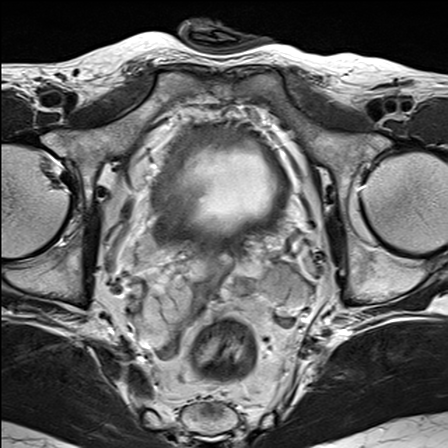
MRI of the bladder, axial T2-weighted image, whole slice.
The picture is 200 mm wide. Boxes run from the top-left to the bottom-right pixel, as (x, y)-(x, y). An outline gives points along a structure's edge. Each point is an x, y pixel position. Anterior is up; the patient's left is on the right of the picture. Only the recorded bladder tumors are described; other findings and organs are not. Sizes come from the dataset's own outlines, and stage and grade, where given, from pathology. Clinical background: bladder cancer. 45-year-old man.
Findings: A tumor measures 22 x 13 mm in this plane.
Structures:
- Tumor: outline (199, 181) (207, 182) (209, 188) (206, 193) (196, 203) (179, 212) (175, 212) (167, 206) (165, 203) (167, 189) (175, 185)
Pathology: non-muscle-invasive bladder cancer, pT1, low grade.